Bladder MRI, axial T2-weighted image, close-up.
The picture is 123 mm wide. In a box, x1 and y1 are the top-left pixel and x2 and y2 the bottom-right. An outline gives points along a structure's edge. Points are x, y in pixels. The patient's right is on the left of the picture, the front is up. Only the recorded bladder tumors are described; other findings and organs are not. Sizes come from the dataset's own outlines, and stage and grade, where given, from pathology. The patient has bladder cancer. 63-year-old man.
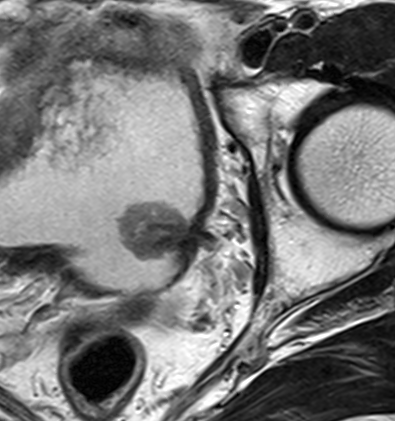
There is a bladder tumor on the patient's left, 23 x 20 mm on this image.
Bladder tumor: outline 149,201 175,206 183,216 187,231 175,249 152,260 137,260 120,241 121,226 116,216 128,205.
Pathology: non-muscle-invasive bladder cancer, pTa, low grade.